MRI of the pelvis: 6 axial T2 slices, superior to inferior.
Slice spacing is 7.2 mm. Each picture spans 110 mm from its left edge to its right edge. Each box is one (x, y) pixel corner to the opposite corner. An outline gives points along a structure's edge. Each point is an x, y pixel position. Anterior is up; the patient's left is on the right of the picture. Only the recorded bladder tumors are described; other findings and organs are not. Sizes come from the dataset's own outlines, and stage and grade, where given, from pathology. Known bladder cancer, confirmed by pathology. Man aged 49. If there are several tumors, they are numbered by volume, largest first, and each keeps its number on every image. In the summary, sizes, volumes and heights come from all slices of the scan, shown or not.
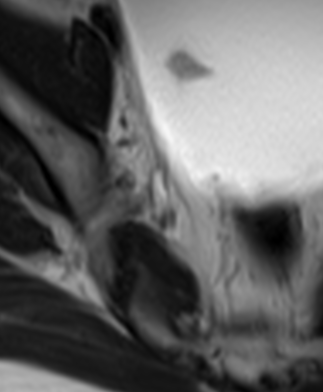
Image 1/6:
The slice passes just above the recorded tumor.
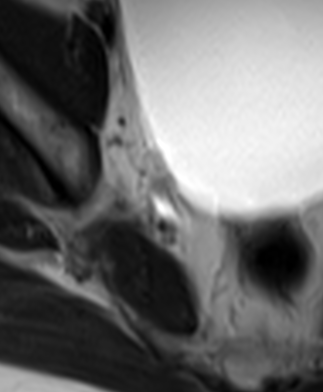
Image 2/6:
A tumor to the patient's right of the midline measures 1.7 x 0.5 cm in this plane. It is larger on other slices. Position: tumor outline 154,147 161,147 164,151 168,168 175,181 175,188 168,181 161,164 154,158 151,151.
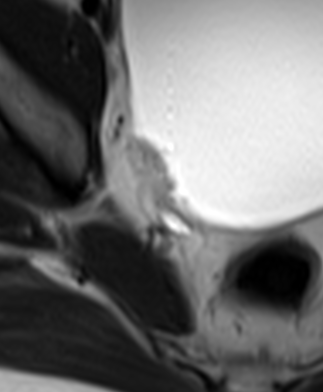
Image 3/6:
A tumor is seen to the patient's right of the midline; it measures 3.7 x 1.0 cm on this slice. Position: tumor outline 141,134 144,134 161,154 168,168 168,175 175,181 171,188 185,198 202,219 195,219 181,212 161,195 134,144 134,137.
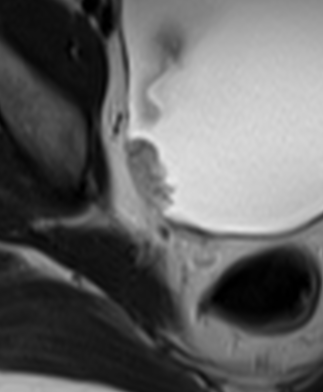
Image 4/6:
A tumor is seen to the patient's right of the midline; it measures 2.9 x 1.3 cm on this slice. Position: tumor box (126, 133) to (176, 213).
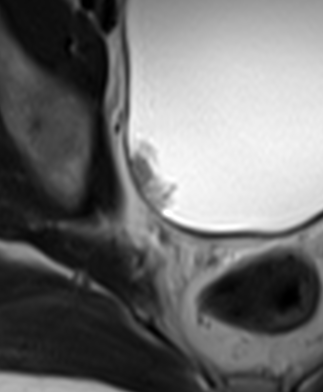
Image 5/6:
A tumor is seen to the patient's right of the midline; it measures 2.6 x 1.3 cm on this slice. Position: tumor outline 141,141 151,147 158,175 175,181 171,198 164,209 151,205 144,195 144,185 141,181 137,164 130,158 137,151 137,144.
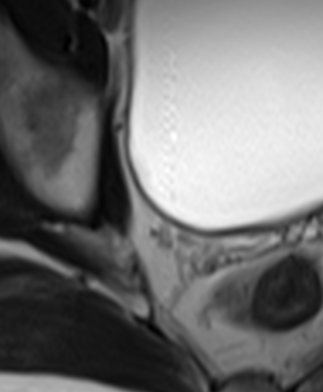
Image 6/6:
This image lies below the recorded tumor.
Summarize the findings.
A single bladder tumor is recorded. The tumor: 2.9 x 1.3 x 2.9 cm on the patient's right, about 5 mL; largest cross-section at or near image 4. Pathology result: pTa, non-invasive papillary carcinoma; low grade.